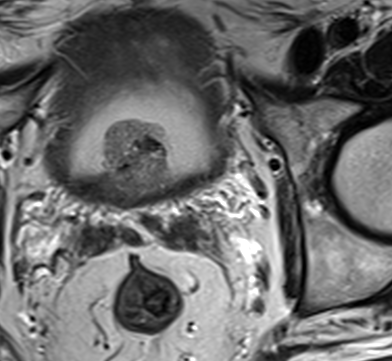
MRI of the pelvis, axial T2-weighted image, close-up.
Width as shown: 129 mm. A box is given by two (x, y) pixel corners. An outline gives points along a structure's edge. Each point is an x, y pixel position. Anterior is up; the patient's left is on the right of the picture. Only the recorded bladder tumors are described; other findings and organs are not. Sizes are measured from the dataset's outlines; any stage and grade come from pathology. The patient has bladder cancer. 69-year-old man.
A bladder mass is seen; it measures 29 x 25 mm on this slice.
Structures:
- Bladder mass: box (102, 119)-(172, 197)
On pathology this was non-muscle-invasive (Ta, non-invasive papillary carcinoma) and low grade.